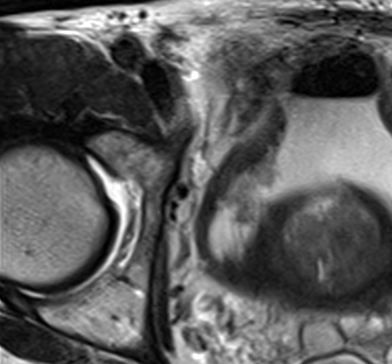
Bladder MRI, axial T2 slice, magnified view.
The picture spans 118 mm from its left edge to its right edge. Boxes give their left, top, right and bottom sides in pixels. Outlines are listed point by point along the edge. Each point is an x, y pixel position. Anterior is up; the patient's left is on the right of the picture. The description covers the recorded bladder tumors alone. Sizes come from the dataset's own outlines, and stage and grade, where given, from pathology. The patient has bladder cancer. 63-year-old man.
A bladder mass is seen to the patient's right of the midline; it measures 2.7 x 1.3 cm on this slice.
The bladder mass is seen at outline (270, 145) (278, 145) (280, 168) (272, 185) (257, 197) (259, 216) (253, 222) (241, 224) (220, 201) (245, 172) (261, 162).
Pathology result: pT1, invading subepithelial connective tissue; high grade.